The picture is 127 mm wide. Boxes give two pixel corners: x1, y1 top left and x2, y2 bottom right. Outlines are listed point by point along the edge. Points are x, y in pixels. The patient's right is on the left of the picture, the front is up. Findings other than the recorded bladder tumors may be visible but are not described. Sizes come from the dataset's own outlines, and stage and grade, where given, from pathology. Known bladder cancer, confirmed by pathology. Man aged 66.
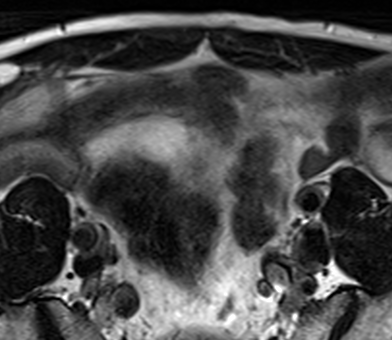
Pelvic MRI, T2-weighted axial section.
There is a tumor, 9 x 8 mm on this image. It is larger on other slices.
Tumor: box x1=189 y1=157 x2=212 y2=183.